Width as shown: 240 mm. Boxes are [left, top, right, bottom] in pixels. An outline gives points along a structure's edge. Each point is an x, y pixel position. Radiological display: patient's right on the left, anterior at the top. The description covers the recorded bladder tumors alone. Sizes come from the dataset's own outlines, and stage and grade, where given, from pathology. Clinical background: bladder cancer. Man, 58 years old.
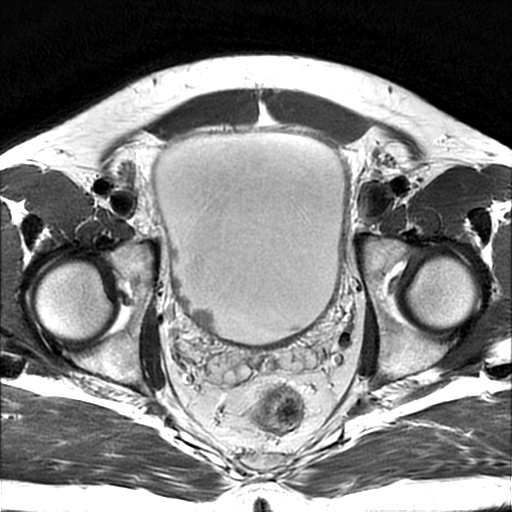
Bladder MRI, axial T2 slice, whole slice.
Findings: There are two recorded tumor areas on this image, sized in this plane. Area 1: 3.7 x 1.1 cm on the patient's right. Area 2: 6 x 3 mm to the patient's right of the midline.
Structures:
- Tumor area 1: outline 171,275 178,279 178,291 186,297 191,307 206,308 210,312 220,332 217,337 209,336 202,332 181,309 172,289
- Tumor area 2: box [173, 248, 178, 259]
Recorded pathology: non-muscle-invasive, Ta.